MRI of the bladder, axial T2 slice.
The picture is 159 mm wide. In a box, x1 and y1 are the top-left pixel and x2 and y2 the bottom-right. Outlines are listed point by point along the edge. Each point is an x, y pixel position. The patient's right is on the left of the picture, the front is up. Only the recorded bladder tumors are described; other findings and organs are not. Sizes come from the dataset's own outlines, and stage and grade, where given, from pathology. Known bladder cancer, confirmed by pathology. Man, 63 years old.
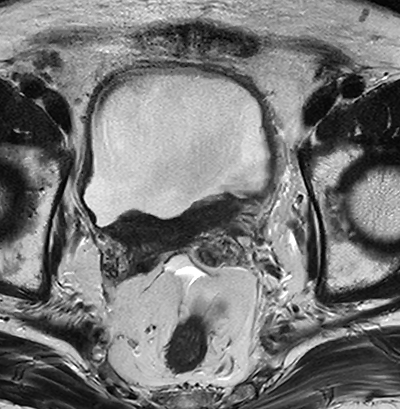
A bladder tumor is seen; it measures 6.2 x 1.8 cm on this slice. This slice lies below its largest section.
[{"name": "bladder tumor", "at": "box x1=100 y1=193 x2=252 y2=244"}]